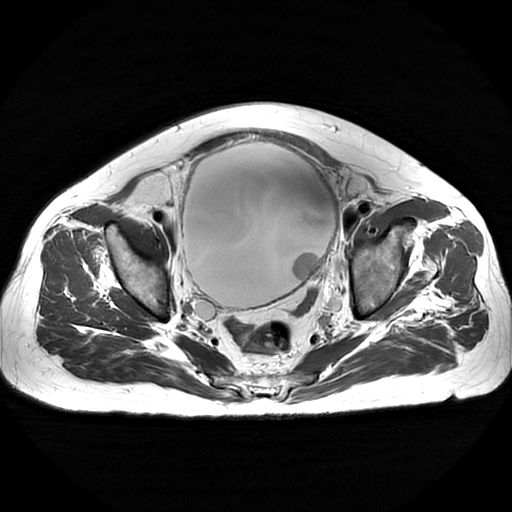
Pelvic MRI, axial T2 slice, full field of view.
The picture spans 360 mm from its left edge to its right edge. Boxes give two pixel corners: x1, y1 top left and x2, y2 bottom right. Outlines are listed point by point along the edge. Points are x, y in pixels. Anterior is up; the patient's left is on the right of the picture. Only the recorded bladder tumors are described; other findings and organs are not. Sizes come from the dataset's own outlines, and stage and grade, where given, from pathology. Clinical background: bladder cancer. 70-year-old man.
Findings: There is a bladder tumor to the patient's left of the midline, 2.7 x 1.7 cm on this image.
Positions:
- Bladder tumor: box x1=292 y1=252 x2=324 y2=280
Pathology result: pT1, invading subepithelial connective tissue; high grade.